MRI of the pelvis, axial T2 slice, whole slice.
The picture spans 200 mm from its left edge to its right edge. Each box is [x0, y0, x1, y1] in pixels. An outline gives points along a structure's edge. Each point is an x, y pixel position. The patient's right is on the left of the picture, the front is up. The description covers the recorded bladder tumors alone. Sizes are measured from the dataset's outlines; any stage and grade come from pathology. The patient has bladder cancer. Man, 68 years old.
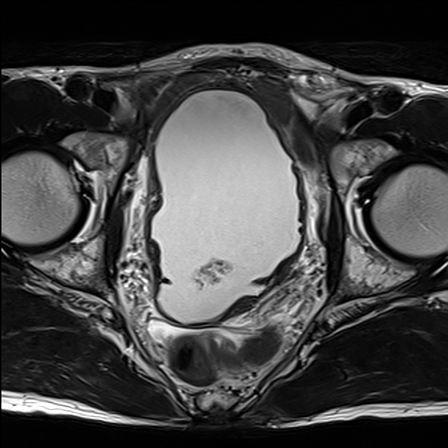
A tumor measures 2.2 x 1.3 cm in this plane.
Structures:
- Tumor: outline 210,258 221,258 234,262 233,270 228,276 210,284 205,290 198,290 191,282 191,273 193,269 205,266
Pathology recorded a low-grade, non-muscle-invasive tumor (pTa).